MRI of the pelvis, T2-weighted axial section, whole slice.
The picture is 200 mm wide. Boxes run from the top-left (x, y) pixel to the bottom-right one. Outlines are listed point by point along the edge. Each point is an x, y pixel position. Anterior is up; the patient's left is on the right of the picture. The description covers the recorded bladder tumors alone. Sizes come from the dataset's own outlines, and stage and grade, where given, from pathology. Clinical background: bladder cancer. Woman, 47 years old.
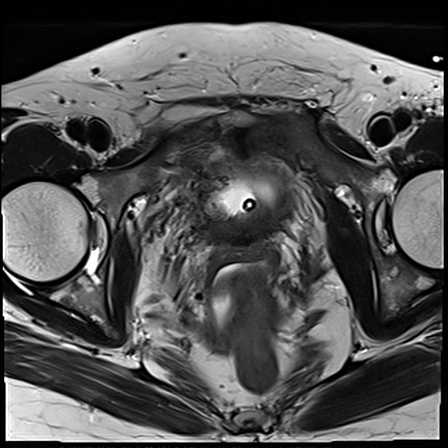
A bladder tumor measures 14 x 11 mm in this plane. Its largest section is on another slice.
Bladder tumor: box (207, 193) to (231, 217).